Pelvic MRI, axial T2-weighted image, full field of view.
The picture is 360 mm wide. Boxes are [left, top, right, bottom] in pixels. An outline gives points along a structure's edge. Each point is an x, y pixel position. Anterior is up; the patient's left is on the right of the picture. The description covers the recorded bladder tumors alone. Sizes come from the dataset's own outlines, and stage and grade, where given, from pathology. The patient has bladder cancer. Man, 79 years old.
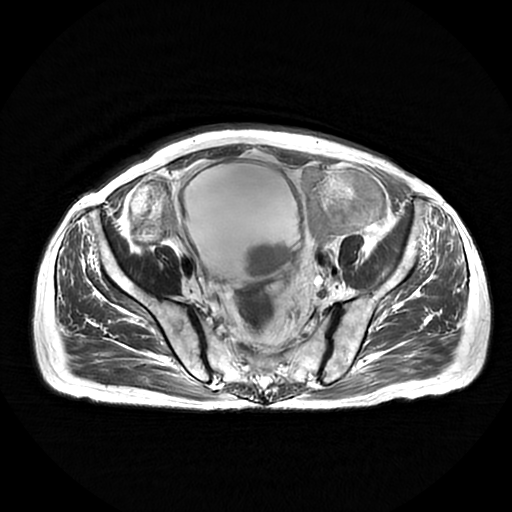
Bladder tumor: box [242, 241, 293, 277].
A bladder tumor measures 39 x 24 mm in this plane.
Recorded pathology: muscle-invasive, T2.